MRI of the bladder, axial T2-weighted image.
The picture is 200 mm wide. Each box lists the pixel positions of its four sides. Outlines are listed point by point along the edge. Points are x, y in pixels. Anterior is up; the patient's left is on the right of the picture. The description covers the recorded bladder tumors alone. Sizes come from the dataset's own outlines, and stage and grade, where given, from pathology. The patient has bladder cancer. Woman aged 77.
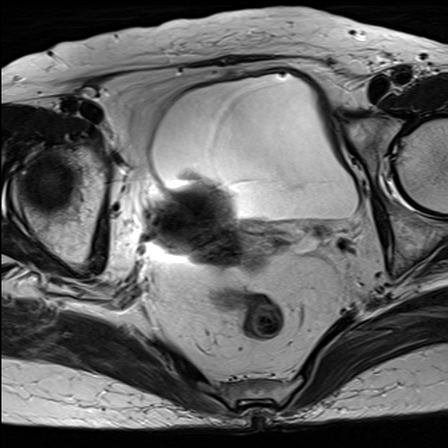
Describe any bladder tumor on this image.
There is a mass, 34 x 16 mm on this image. This slice lies above its largest section.
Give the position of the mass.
Outline (186, 168) (200, 172) (228, 188) (237, 207) (237, 217) (230, 226) (220, 219) (213, 202) (200, 192) (174, 191) (170, 188) (175, 177).